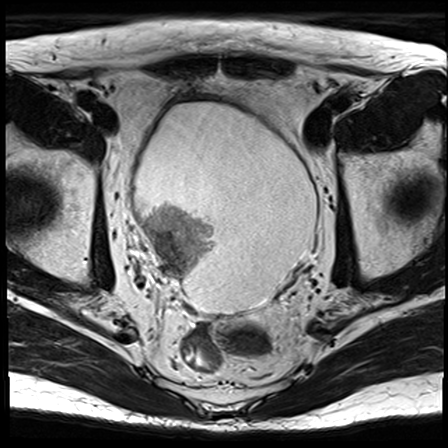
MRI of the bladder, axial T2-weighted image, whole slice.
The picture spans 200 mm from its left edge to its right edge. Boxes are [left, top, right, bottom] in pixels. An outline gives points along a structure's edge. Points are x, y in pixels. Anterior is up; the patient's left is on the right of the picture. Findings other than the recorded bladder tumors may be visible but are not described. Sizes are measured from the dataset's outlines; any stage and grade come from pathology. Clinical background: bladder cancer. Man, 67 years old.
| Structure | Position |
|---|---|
| bladder mass | box [136, 199, 217, 280] |
There is a bladder mass to the patient's right of the midline, 40 x 31 mm on this image.
Recorded pathology: muscle-invasive, T2.